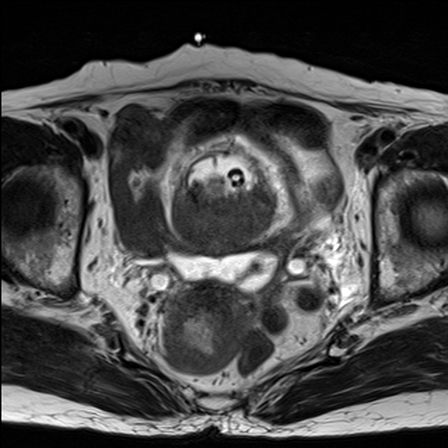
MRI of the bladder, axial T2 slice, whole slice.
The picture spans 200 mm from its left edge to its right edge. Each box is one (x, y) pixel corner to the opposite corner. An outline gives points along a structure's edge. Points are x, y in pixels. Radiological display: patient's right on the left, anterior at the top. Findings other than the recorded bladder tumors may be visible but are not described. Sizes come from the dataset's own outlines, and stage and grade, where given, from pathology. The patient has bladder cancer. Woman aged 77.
Findings: There is a mass, 5.1 x 4.7 cm on this image.
On this image:
- Mass: outline 252,158 259,160 276,189 277,200 265,233 248,247 217,254 186,247 171,226 178,177 185,168 189,168 189,184 193,178 221,174 233,189 249,175
Pathology recorded a high-grade, muscle-invasive tumor (pT4).